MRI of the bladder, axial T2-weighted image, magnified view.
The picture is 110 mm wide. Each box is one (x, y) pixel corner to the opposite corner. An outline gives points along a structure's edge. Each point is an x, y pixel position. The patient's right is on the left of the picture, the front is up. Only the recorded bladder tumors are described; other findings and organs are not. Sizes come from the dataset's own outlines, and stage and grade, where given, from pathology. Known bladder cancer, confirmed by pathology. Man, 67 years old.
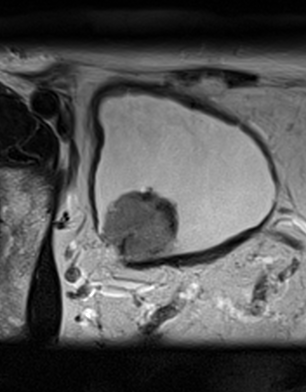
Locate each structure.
The tumor lies at outline 150,188 174,202 179,225 173,247 152,259 127,259 120,244 101,233 106,213 126,192.
A tumor to the patient's right of the midline measures 29 x 27 mm in this plane.
Recorded pathology: non-muscle-invasive, Ta.